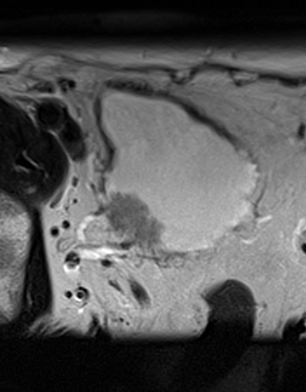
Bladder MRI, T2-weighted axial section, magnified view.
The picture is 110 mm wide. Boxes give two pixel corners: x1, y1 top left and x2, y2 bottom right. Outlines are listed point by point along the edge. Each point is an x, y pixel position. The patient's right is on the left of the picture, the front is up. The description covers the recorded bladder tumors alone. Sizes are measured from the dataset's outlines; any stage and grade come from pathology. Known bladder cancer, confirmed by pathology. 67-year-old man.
A bladder mass on the patient's right measures 26 x 14 mm in this plane. This slice lies above its largest section.
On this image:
- Bladder mass: outline 110,190 138,193 160,216 164,230 155,244 146,246 115,221 110,211